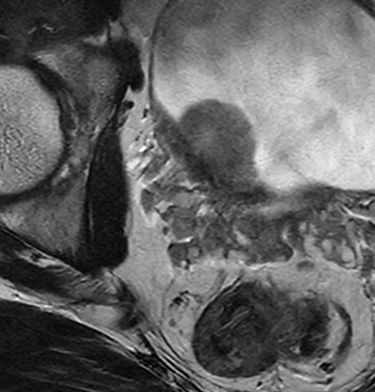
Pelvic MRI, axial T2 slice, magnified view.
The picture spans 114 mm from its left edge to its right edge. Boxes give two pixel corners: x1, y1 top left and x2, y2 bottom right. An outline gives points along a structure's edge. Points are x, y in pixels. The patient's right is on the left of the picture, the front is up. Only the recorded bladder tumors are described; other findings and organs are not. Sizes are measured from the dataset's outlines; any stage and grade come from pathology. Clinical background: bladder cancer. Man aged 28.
A tumor is seen to the patient's right of the midline; it measures 34 x 21 mm on this slice.
Tumor: outline 201,94 217,94 239,105 253,129 257,171 245,193 227,191 202,167 178,129 183,107.
On pathology this was muscle-invasive (T2, invading muscle) and high grade.